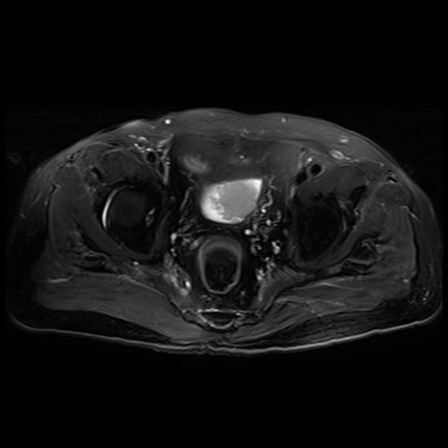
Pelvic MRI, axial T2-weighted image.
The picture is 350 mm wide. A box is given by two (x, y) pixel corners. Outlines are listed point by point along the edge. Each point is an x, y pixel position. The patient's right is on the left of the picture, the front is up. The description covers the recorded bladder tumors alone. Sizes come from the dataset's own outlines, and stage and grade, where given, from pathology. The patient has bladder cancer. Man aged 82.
There is a mass, 4.0 x 3.4 cm on this image.
The mass is seen at box (209, 181)-(258, 222).
Recorded pathology: muscle-invasive, T2.